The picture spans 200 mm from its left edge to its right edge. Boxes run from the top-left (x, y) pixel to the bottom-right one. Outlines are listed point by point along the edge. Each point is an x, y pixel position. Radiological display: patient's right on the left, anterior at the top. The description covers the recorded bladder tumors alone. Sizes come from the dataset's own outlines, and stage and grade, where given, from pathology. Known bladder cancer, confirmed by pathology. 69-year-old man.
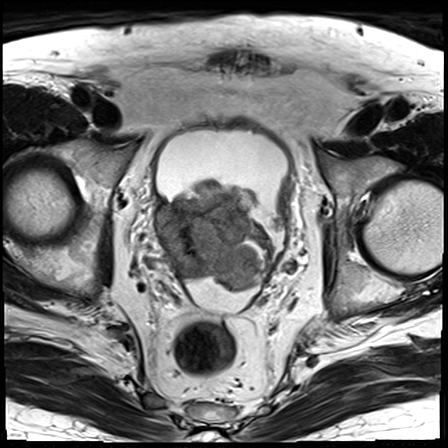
Bladder MRI, axial T2-weighted image, full field of view.
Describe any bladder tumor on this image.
A tumor measures 60 x 51 mm in this plane.
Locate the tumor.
Box (151, 178) to (275, 293).
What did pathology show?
Recorded pathology: muscle-invasive, T2.